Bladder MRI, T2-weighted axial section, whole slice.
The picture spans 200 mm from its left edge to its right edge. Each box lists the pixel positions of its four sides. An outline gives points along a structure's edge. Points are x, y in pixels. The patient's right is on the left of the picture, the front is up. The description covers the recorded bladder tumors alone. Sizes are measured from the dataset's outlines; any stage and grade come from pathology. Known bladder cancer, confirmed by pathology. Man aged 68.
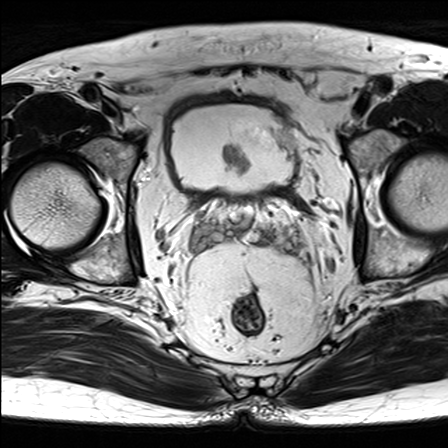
A bladder mass measures 18 x 14 mm in this plane.
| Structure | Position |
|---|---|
| bladder mass | outline (231, 142) (235, 142) (244, 149) (245, 157) (252, 164) (248, 172) (240, 178) (233, 171) (224, 171) (223, 144) |
Pathology: non-muscle-invasive bladder cancer, pTa, high grade.